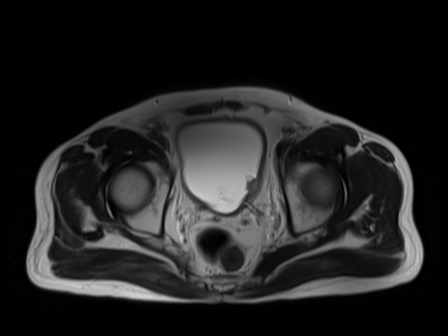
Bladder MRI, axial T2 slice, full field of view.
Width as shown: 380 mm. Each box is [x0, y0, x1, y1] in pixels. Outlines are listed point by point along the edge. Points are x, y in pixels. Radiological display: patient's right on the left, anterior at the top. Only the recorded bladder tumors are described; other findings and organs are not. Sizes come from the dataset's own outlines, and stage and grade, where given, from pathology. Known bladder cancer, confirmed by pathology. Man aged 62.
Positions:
- Bladder tumor: box [244, 175, 257, 191]
There is a bladder tumor on the patient's left, 17 x 13 mm on this image.
On pathology this was non-muscle-invasive (T1, invading subepithelial connective tissue) and high grade.